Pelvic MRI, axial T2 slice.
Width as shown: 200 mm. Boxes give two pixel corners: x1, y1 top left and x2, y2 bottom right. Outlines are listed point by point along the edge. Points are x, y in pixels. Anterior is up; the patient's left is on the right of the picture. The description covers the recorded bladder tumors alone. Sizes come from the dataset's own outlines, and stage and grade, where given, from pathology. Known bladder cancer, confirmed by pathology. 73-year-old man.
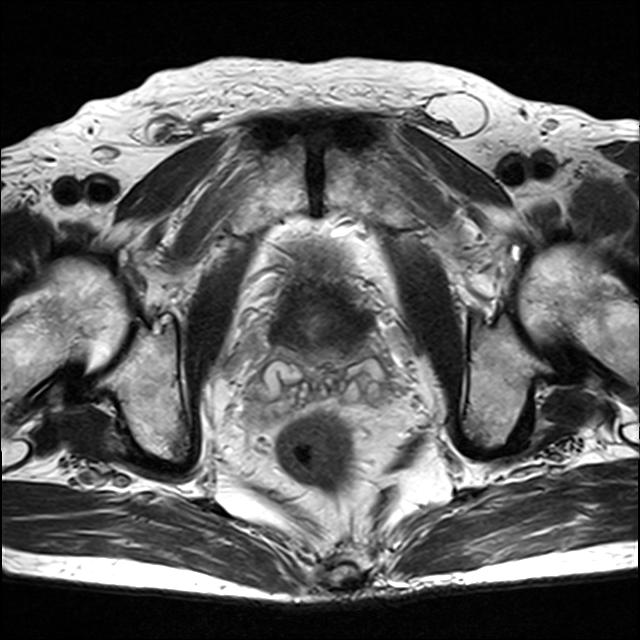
A tumor measures 2.3 x 1.9 cm in this plane. This slice lies below its largest section.
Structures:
- Tumor: outline 358,307 364,307 369,319 360,342 339,361 318,362 307,348 303,319 325,310